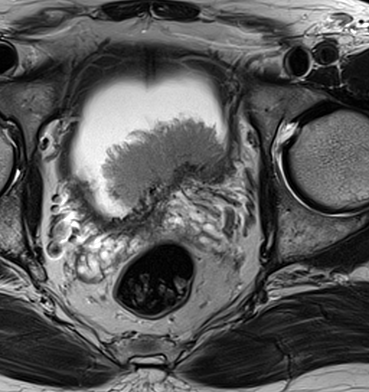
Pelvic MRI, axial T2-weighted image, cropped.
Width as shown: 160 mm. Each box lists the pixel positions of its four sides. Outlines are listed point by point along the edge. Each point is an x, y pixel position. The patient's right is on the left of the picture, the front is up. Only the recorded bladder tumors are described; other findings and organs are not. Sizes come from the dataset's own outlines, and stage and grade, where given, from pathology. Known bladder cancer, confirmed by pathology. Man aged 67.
Findings: A tumor measures 57 x 34 mm in this plane. It is larger on other slices.
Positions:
- Tumor: outline (176, 113) (201, 116) (206, 123) (214, 120) (216, 123) (216, 133) (225, 147) (222, 163) (202, 167) (186, 157) (173, 167) (167, 180) (153, 178) (133, 208) (113, 201) (105, 190) (107, 180) (100, 163) (107, 147) (133, 130) (147, 128) (154, 120)